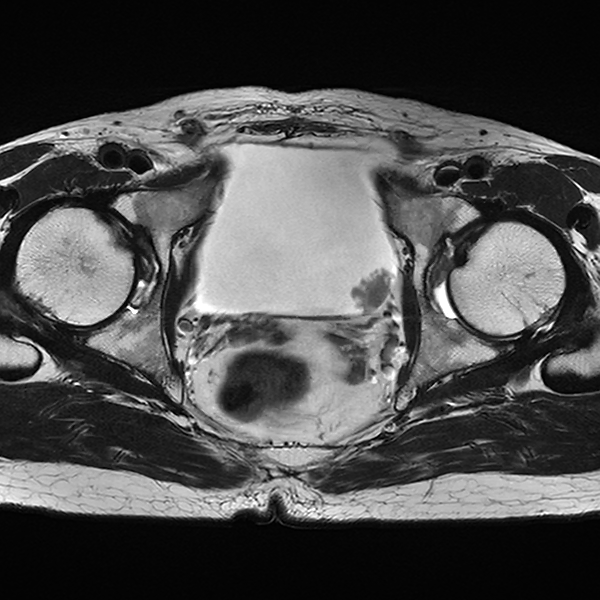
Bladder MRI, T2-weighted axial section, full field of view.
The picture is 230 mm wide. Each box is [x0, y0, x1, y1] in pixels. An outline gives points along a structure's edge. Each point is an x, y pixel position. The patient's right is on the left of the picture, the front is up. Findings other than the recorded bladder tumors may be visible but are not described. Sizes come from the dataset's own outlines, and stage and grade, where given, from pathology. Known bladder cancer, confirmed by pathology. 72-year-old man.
A bladder tumor to the patient's left of the midline measures 2.1 x 1.2 cm in this plane.
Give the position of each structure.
Bladder tumor: outline 379,267 394,271 391,288 373,309 361,311 351,299 354,285 367,273.
Pathology recorded a low-grade, non-muscle-invasive tumor (pTa).